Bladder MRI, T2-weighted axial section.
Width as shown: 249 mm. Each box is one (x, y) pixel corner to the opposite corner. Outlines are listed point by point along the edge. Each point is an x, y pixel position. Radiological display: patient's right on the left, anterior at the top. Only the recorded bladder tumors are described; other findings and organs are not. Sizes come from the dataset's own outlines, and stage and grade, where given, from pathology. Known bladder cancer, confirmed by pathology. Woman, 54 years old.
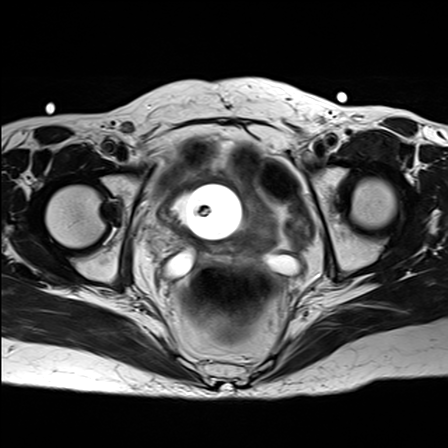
A bladder mass is seen; it measures 4.5 x 3.8 cm on this slice. Its largest section is on another slice.
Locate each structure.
The bladder mass lies at outline 223,172 234,178 248,192 258,206 258,219 255,233 247,244 231,251 220,251 206,247 200,242 199,238 193,233 203,240 221,240 235,230 242,216 241,203 234,191 223,178.